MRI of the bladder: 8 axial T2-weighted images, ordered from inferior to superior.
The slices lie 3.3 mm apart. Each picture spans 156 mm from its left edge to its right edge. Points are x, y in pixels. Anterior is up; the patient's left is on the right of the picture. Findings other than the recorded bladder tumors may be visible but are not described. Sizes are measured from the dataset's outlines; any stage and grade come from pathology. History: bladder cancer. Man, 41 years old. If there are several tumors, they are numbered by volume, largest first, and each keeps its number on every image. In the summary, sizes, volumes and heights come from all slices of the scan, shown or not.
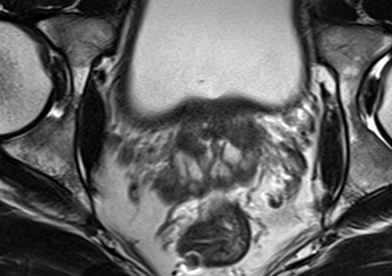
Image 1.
The slice passes just below the recorded tumors.
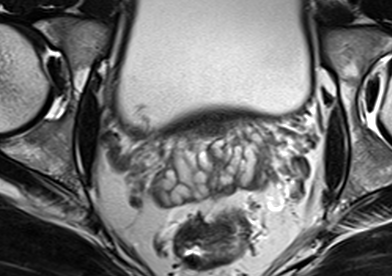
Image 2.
Tumor 1 at (139, 115): 1.2 x 0.8 cm to the patient's right of the midline, below its largest section.
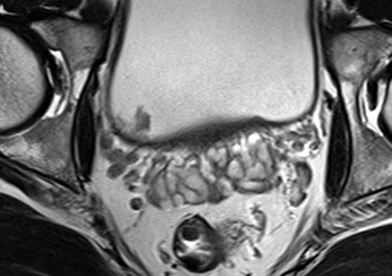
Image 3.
Two tumor areas are recorded; sizes are in this plane. Tumor 1 at (139, 126): 1.8 x 1.5 cm on the patient's right. Tumor 2 at (258, 118): 8 x 4 mm on the patient's left, larger on other slices.
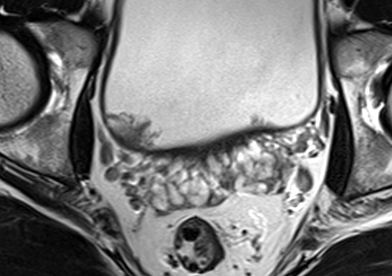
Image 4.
Two tumor areas are recorded; sizes are in this plane. Tumor 1 at (142, 134): 2.4 x 1.3 cm on the patient's right. Tumor 2 at (258, 121): 1.3 x 0.7 cm to the patient's left of the midline.
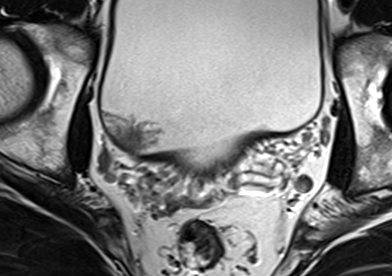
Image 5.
Tumor 1 at (128, 129): 2.7 x 1.6 cm on the patient's right.
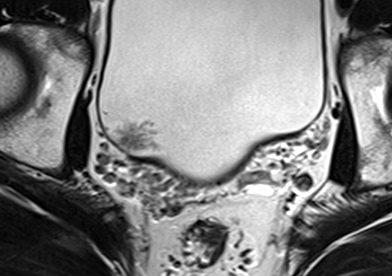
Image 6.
Tumor 1 at (132, 136): 2.3 x 1.5 cm to the patient's right of the midline.
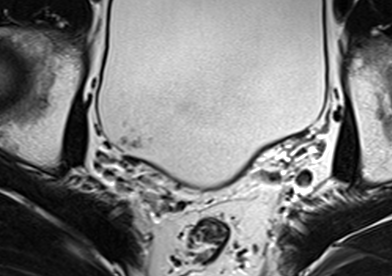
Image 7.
Tumor 1 at (134, 143): 10 x 6 mm on the patient's right, above its largest section.
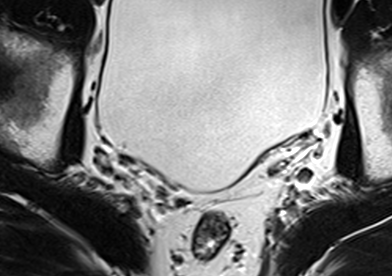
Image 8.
The slice passes just above the recorded tumors.
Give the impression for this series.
There are two recorded bladder tumors. Tumor 1: 2.7 x 1.6 x 2.0 cm on the patient's right, about 3 mL; largest cross-section at or near image 5. Tumor 2: 1.3 x 0.7 cm on the patient's left; largest cross-section at or near image 4. Pathology, the same for each: non-muscle-invasive, pTa, low grade.